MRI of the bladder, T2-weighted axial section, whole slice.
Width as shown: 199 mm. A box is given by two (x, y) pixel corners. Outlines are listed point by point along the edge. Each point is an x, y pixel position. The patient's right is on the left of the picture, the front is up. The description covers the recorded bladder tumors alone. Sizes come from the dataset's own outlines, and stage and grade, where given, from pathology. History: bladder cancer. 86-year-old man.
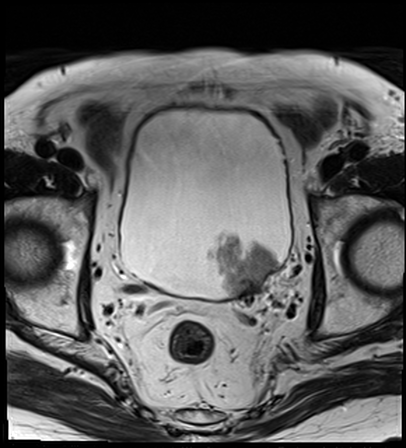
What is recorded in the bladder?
There is a mass on the patient's left, 3.7 x 3.3 cm on this image.
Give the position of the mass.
Box (207, 230)-(280, 296).
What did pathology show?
Pathology result: pT1, invading subepithelial connective tissue; high grade.